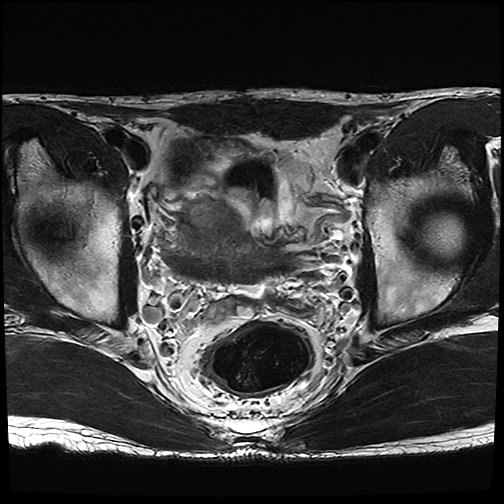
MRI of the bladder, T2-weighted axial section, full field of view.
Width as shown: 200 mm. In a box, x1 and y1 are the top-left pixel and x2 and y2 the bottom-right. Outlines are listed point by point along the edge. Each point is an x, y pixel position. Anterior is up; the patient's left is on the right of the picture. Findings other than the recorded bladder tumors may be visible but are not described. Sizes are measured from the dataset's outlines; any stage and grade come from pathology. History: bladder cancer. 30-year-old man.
There is a tumor to the patient's right of the midline, 26 x 24 mm on this image.
The tumor lies at box x1=177 y1=193 x2=239 y2=253.
Pathology: muscle-invasive bladder cancer, pT3, high grade.